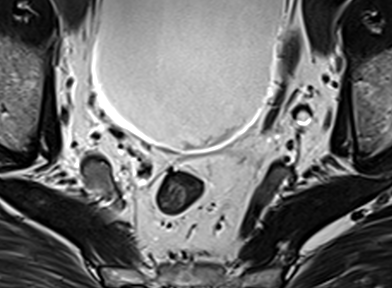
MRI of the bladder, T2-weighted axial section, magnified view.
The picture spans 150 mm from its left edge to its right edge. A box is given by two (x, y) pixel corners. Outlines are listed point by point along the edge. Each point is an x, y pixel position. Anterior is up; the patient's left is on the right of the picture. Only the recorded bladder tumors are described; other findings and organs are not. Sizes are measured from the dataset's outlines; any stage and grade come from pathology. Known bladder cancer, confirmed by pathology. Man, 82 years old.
The tumor occupies outline (242, 119) (245, 119) (245, 124) (228, 139) (213, 148) (197, 153) (182, 149) (184, 148) (182, 141) (199, 144) (201, 137) (203, 139) (211, 137) (215, 143) (228, 127) (239, 125).
There is a tumor, 28 x 8 mm on this image. Its largest section is on another slice.